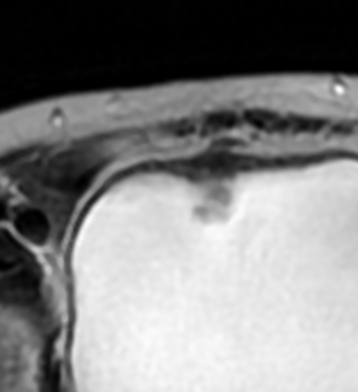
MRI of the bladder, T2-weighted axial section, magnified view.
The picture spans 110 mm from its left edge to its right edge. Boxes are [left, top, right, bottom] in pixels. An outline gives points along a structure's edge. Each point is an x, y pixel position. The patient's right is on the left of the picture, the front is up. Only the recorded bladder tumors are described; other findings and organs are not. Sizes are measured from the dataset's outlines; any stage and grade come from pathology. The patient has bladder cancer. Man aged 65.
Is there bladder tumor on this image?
There is a bladder mass, 16 x 14 mm on this image. It is larger on other slices.
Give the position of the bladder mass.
Box [189, 178, 232, 225].